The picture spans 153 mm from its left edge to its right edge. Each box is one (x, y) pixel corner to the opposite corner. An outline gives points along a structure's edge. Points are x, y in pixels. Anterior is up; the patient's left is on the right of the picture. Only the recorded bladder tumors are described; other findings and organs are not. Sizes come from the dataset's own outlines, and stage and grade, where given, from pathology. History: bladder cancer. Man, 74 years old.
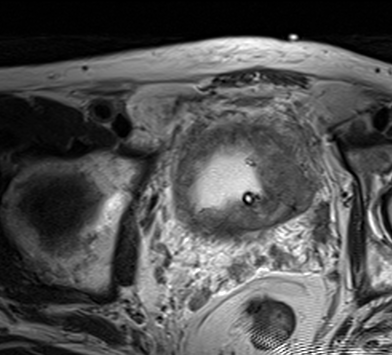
Pelvic MRI, axial T2-weighted image, cropped.
A tumor is seen on the patient's left; it measures 25 x 16 mm on this slice.
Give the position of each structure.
The tumor occupies outline 269,157 285,157 305,171 312,192 301,208 285,202 259,182 256,165.
Pathology: muscle-invasive bladder cancer, pT4, high grade.